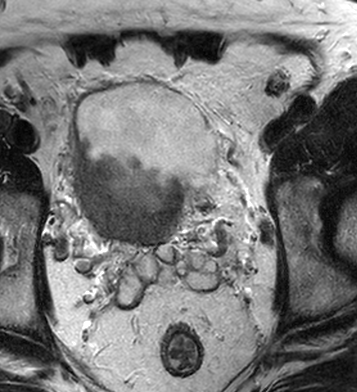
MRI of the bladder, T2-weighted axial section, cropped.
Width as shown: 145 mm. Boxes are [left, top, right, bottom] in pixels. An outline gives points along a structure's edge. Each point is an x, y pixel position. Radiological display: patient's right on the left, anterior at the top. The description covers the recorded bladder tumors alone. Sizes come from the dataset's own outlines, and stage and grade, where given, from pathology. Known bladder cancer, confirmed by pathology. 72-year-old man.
Findings: There is a mass, 5.5 x 4.1 cm on this image.
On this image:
- Mass: outline 82,140 94,153 130,154 153,163 156,177 175,174 181,179 183,206 166,246 149,248 109,238 90,224 75,186 75,157
Pathology: muscle-invasive bladder cancer, pT4, high grade.